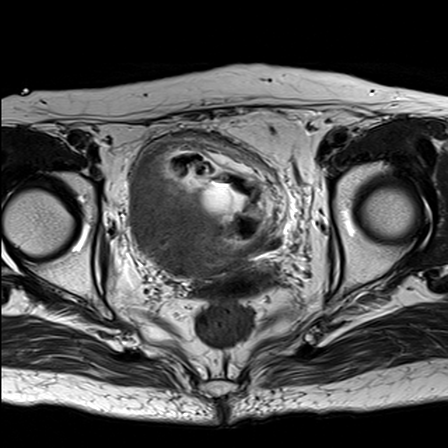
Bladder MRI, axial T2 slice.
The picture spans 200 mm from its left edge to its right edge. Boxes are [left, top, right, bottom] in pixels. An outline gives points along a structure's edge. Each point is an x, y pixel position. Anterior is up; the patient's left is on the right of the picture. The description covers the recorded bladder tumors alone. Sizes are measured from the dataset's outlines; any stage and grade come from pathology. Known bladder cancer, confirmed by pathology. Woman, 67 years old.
A tumor mainly to the patient's right of the midline measures 7.5 x 6.1 cm in this plane.
The tumor is seen at outline 171,130 185,132 185,143 175,153 168,177 189,186 206,186 205,202 233,216 224,230 234,242 244,242 270,214 279,221 270,252 227,275 200,280 168,279 142,261 125,227 125,177 139,151.
Pathology recorded a high-grade, muscle-invasive tumor (pT4).